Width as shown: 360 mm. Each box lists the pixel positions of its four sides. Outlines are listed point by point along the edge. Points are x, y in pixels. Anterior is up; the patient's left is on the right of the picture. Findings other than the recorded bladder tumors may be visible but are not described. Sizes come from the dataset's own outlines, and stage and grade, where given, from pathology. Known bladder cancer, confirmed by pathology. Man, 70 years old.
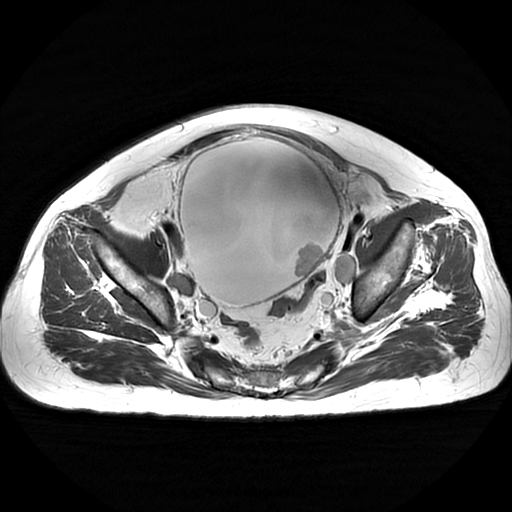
Pelvic MRI, axial T2-weighted image.
There is a mass on the patient's left, 27 x 18 mm on this image.
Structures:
- Mass: outline (309, 242) (313, 242) (314, 244) (319, 246) (324, 252) (322, 256) (317, 259) (315, 264) (311, 267) (309, 273) (305, 277) (306, 276) (304, 274) (298, 276) (295, 273) (295, 267) (297, 265) (295, 259) (299, 257) (298, 250) (302, 249)
Pathology: non-muscle-invasive bladder cancer, pT1, high grade.